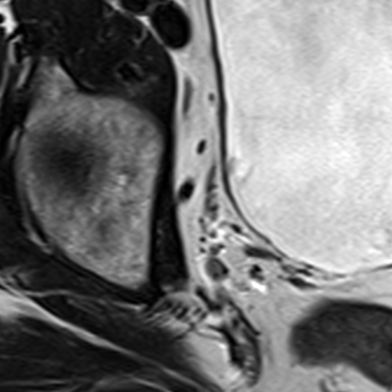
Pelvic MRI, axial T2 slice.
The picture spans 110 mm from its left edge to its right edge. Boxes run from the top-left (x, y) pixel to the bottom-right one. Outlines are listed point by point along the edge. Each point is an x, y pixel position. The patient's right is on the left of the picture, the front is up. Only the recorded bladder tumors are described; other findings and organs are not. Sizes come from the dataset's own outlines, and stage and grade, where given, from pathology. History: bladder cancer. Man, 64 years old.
Findings: There is a mass to the patient's right of the midline, 6 x 4 mm on this image. Its largest section is on another slice.
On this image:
- Mass: box (227, 157) to (238, 177)